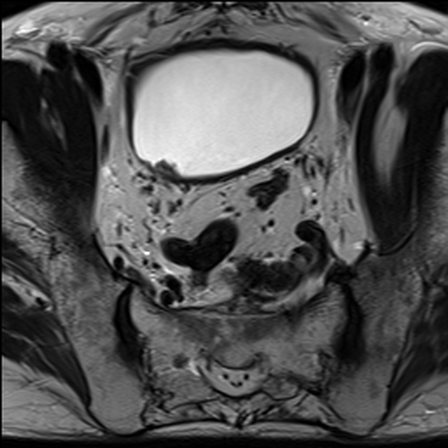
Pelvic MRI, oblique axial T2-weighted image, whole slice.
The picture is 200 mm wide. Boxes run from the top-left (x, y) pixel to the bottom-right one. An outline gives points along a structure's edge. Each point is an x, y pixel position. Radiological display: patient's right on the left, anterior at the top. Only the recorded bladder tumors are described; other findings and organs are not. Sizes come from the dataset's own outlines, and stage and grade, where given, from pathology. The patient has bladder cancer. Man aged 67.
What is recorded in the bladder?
There is a mass on the patient's right, 19 x 7 mm on this image.
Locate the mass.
Box (142, 159) to (181, 176).
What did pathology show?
Pathology recorded a low-grade, non-muscle-invasive tumor (pTa).